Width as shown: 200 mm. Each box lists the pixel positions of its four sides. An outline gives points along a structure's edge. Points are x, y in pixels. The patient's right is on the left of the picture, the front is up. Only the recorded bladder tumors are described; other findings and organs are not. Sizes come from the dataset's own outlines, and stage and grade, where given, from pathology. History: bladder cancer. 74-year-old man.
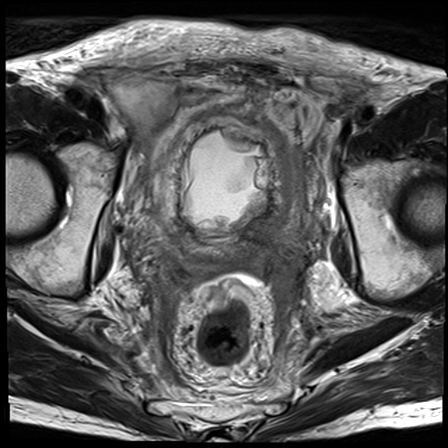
Bladder MRI, axial T2 slice.
There is a bladder mass, 25 x 10 mm on this image.
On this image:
- Bladder mass: outline (258, 186) (265, 193) (263, 207) (245, 226) (242, 233) (228, 233) (228, 226) (238, 217) (241, 206) (248, 199) (248, 195) (256, 191)
Pathology: muscle-invasive bladder cancer, pT4, high grade.